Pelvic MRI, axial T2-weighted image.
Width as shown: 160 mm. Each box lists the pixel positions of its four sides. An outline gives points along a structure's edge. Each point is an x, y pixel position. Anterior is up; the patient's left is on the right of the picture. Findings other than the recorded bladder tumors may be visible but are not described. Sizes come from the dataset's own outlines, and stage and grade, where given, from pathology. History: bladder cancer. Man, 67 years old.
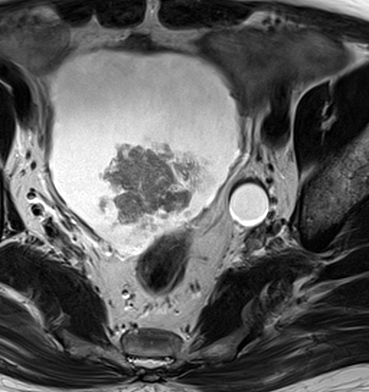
The bladder mass occupies outline (153, 140) (208, 154) (212, 173) (190, 215) (159, 221) (137, 247) (127, 238) (133, 224) (110, 228) (117, 216) (111, 198) (100, 211) (98, 196) (110, 186) (95, 175) (117, 154) (117, 143) (149, 146).
There is a bladder mass, 54 x 45 mm on this image. Its largest section is on another slice.